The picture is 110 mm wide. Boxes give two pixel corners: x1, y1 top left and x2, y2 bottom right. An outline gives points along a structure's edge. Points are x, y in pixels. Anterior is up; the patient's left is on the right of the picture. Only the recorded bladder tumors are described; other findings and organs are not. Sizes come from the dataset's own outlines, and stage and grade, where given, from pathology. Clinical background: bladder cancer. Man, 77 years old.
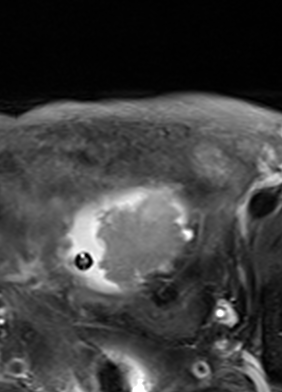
Pelvic MRI, T2-weighted axial section, magnified view.
There is a bladder mass, 4.2 x 3.5 cm on this image.
The bladder mass lies at outline 159,191 174,199 180,214 184,230 180,253 159,276 126,284 110,282 99,266 97,222 101,214 112,207 133,205.
Pathology: muscle-invasive bladder cancer, pT4, high grade.